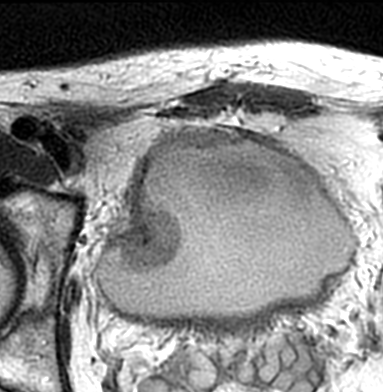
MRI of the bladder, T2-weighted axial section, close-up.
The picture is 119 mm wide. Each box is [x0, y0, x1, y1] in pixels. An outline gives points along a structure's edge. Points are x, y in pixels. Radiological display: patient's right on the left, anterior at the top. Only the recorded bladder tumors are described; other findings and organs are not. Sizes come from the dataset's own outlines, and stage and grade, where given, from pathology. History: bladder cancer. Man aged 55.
Findings: A bladder tumor is seen on the patient's right; it measures 28 x 26 mm on this slice.
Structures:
- Bladder tumor: box [102, 186, 180, 274]
Pathology: non-muscle-invasive bladder cancer, pTa, high grade.